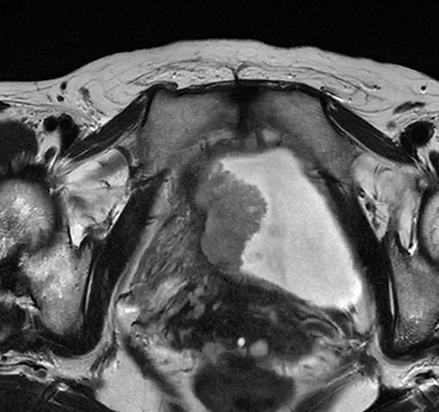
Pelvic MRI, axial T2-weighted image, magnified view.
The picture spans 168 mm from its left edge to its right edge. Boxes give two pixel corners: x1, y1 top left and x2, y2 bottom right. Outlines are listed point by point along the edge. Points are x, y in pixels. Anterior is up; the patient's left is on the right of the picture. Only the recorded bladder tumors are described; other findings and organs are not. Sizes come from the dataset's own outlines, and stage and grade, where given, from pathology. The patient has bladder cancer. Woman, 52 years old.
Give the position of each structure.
The bladder mass occupies outline 213,161 232,168 264,200 264,218 243,252 241,275 218,273 200,240 204,210 192,200 192,188.
A bladder mass measures 45 x 28 mm in this plane. This slice lies below its largest section.